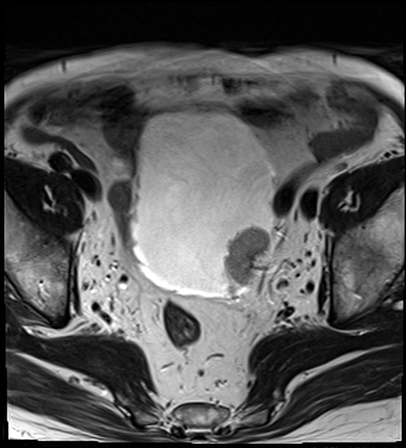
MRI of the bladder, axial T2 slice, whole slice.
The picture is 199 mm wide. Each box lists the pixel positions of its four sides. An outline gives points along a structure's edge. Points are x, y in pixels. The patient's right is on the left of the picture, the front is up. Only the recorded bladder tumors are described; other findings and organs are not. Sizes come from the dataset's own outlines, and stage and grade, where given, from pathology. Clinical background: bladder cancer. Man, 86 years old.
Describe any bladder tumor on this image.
A mass is seen on the patient's left; it measures 39 x 19 mm on this slice.
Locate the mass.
Box left=224, top=224, right=269, bottom=296.
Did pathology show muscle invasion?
Pathology: non-muscle-invasive bladder cancer, pT1, high grade.